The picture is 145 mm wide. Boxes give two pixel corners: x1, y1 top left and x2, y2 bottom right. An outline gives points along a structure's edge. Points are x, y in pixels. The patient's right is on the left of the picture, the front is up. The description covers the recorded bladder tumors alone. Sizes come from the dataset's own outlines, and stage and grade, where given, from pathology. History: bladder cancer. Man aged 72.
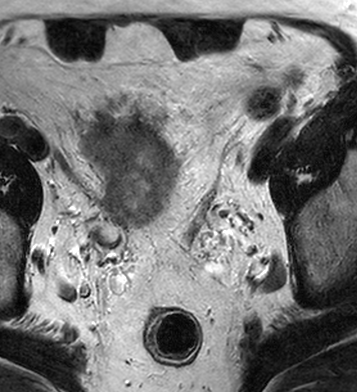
MRI of the pelvis, axial T2 slice, close-up.
Findings: A mass is seen; it measures 4.6 x 3.8 cm on this slice.
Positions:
- Mass: box x1=78 y1=122 x2=178 y2=225
Pathology recorded a high-grade, muscle-invasive tumor (pT4).